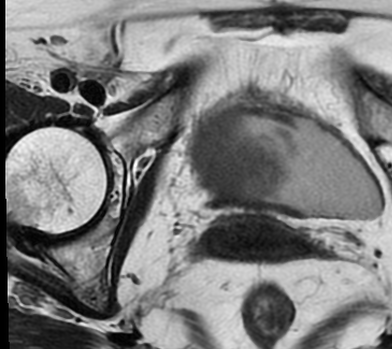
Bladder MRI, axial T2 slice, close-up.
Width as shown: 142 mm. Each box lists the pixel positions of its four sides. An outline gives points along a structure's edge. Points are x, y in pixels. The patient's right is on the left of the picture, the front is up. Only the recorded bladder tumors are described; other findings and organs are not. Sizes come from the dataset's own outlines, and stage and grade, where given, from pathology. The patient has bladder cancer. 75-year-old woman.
Findings: A bladder tumor is seen; it measures 40 x 31 mm on this slice.
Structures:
- Bladder tumor: box left=195, top=102, right=294, bottom=201
Pathology result: pT3, invading perivesical tissue; high grade.